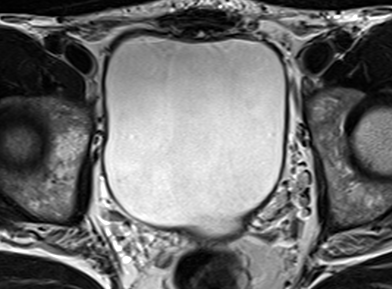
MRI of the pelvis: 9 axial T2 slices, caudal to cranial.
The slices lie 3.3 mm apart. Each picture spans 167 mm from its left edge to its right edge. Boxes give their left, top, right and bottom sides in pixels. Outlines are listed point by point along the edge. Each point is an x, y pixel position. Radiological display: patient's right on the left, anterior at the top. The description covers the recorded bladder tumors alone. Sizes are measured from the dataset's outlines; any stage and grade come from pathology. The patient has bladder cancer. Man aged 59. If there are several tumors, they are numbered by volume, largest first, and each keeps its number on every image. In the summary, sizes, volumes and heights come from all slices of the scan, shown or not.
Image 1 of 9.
The slice passes just below the recorded tumor.
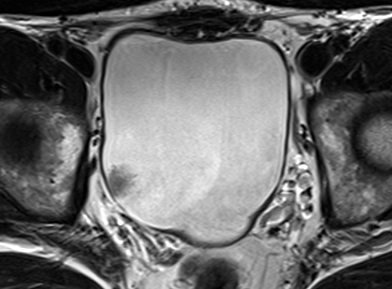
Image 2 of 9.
There is a mass on the patient's right, 16 x 13 mm on this image. Position: mass box left=106, top=163, right=137, bottom=197.
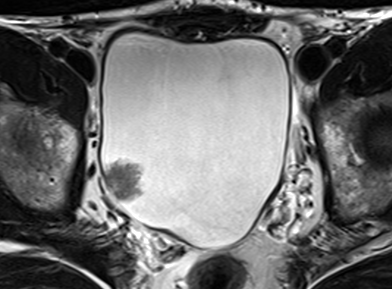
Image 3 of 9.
A mass on the patient's right measures 20 x 18 mm in this plane. Position: mass box left=104, top=157, right=143, bottom=201.
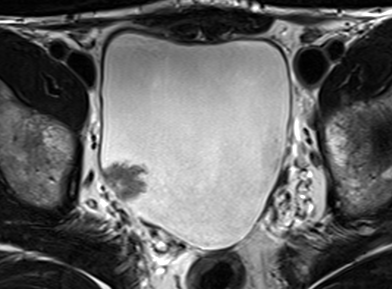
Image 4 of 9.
A mass is seen on the patient's right; it measures 20 x 18 mm on this slice. Position: mass box left=103, top=158, right=149, bottom=200.
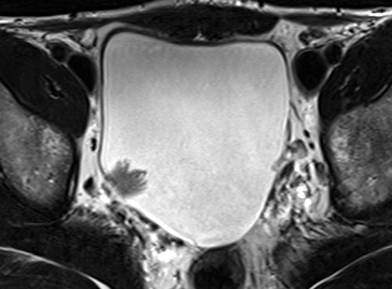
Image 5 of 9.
There is a mass on the patient's right, 19 x 17 mm on this image. Position: mass box left=106, top=158, right=147, bottom=198.
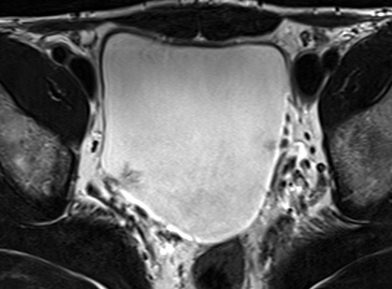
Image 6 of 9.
There are two recorded tumor areas on this image, sized in this plane. Tumor (larger area) at box left=116, top=161, right=143, bottom=188: 13 x 10 mm to the patient's right of the midline, larger on other slices. Tumor (smaller area) at box left=264, top=138, right=278, bottom=149: 7 x 6 mm on the patient's left.
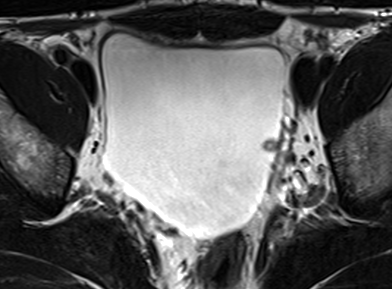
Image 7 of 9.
A mass on the patient's left measures 8 x 7 mm in this plane. Its largest section is on another slice. Position: mass box left=261, top=138, right=276, bottom=152.
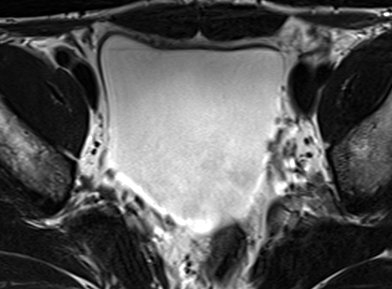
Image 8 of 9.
A mass is seen to the patient's left of the midline; it measures 4 x 3 mm on this slice. This slice lies above its largest section. Position: mass box left=266, top=141, right=272, bottom=149.
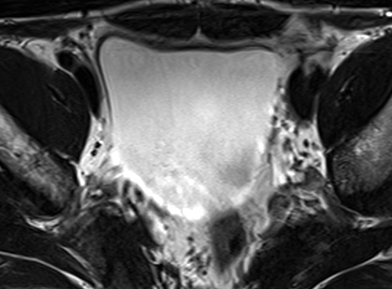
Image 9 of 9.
The slice passes just above the recorded tumor.
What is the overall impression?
- There is one recorded bladder tumor.
- The tumor: 20 x 18 x 23 mm to the patient's right of the midline, about 3 mL; largest cross-section at or near image 3.
- Pathology recorded a low-grade, non-muscle-invasive tumor (pT1).